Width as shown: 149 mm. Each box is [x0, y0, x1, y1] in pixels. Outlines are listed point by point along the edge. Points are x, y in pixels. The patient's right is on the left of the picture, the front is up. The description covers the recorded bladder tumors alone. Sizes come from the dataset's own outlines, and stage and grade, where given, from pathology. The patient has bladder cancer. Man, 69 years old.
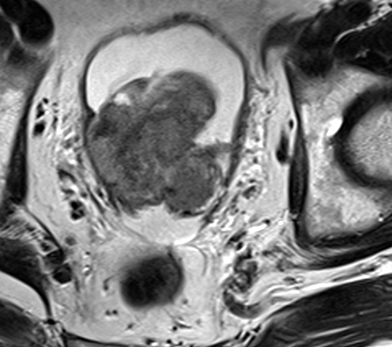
MRI of the pelvis, T2-weighted axial section, magnified view.
A bladder tumor is seen; it measures 59 x 58 mm on this slice.
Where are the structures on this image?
The bladder tumor is seen at outline 179,69 202,77 213,92 213,122 194,138 230,141 230,151 215,158 218,194 187,213 159,205 125,207 87,156 84,122 128,77.
Pathology recorded a high-grade, muscle-invasive tumor (pT2).